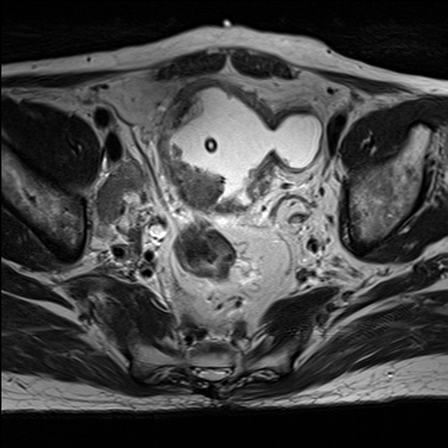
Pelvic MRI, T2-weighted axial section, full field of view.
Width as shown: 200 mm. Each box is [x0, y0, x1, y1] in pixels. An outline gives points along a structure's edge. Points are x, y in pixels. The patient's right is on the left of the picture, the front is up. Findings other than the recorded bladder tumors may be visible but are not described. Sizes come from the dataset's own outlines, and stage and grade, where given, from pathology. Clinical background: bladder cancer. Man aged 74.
There is a bladder mass, 3.3 x 2.2 cm on this image.
Bladder mass: outline 174,143 179,147 181,157 185,161 205,172 217,174 224,178 226,185 217,192 209,206 200,206 192,200 182,199 172,179 168,163.
Pathology result: pT1, invading subepithelial connective tissue; high grade.